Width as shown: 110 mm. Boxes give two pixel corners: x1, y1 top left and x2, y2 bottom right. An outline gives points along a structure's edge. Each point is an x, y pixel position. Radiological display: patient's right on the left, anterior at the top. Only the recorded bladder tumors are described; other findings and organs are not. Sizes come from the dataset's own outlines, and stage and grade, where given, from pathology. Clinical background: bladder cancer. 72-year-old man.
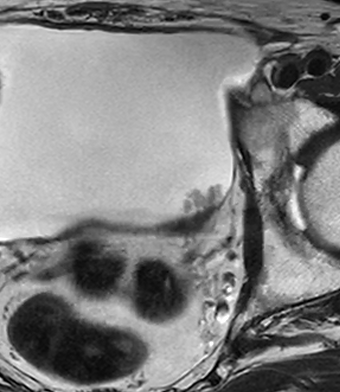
MRI of the pelvis, axial T2-weighted image.
A bladder mass is seen to the patient's left of the midline; it measures 16 x 9 mm on this slice. This slice lies above its largest section.
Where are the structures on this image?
The bladder mass is seen at box x1=180 y1=183 x2=223 y2=215.